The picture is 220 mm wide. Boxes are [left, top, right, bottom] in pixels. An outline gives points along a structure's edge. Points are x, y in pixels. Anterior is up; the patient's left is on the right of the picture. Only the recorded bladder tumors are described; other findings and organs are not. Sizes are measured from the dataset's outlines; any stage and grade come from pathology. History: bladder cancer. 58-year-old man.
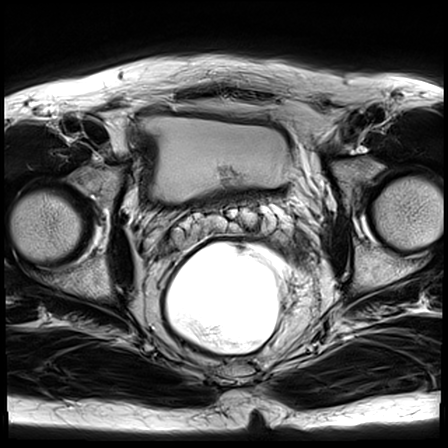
MRI of the bladder, axial T2 slice.
A bladder mass is seen; it measures 1.7 x 1.3 cm on this slice.
The bladder mass lies at outline 227,164 230,164 237,172 245,175 242,181 247,182 242,186 220,186 220,174 217,167.
Pathology result: pTa, non-invasive papillary carcinoma; low grade.